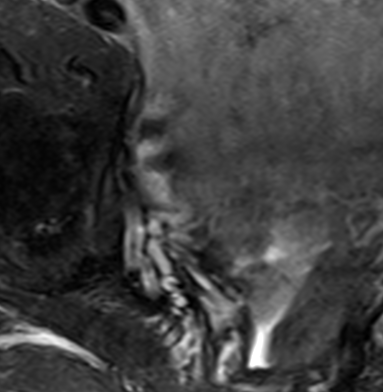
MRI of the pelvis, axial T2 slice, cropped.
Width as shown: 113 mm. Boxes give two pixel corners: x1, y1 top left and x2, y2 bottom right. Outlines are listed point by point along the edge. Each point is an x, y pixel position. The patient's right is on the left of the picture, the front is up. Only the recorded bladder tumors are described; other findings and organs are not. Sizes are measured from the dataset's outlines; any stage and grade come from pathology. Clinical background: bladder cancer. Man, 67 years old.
A tumor is seen; it measures 28 x 19 mm on this slice. Its largest section is on another slice.
[{"name": "tumor", "at": "box x1=208 y1=185 x2=273 y2=263"}]